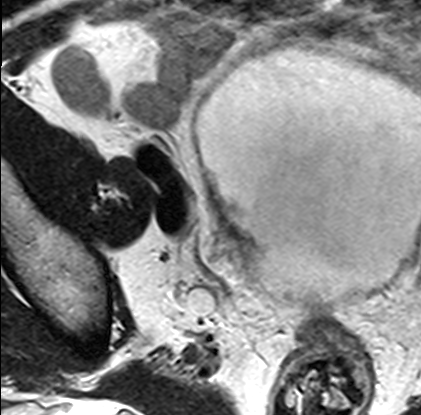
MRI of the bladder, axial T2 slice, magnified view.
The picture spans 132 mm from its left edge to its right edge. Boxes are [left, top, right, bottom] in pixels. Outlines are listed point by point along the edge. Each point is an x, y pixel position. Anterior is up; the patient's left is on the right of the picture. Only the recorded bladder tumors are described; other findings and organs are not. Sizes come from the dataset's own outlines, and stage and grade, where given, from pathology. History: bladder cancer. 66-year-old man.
Findings: There is a bladder tumor on the patient's right, 3.5 x 1.4 cm on this image.
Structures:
- Bladder tumor: outline 203,165 214,172 230,220 256,239 260,247 261,253 256,259 251,259 240,271 231,267 223,251 213,249 212,204
Pathology: muscle-invasive bladder cancer, pT3, high grade.